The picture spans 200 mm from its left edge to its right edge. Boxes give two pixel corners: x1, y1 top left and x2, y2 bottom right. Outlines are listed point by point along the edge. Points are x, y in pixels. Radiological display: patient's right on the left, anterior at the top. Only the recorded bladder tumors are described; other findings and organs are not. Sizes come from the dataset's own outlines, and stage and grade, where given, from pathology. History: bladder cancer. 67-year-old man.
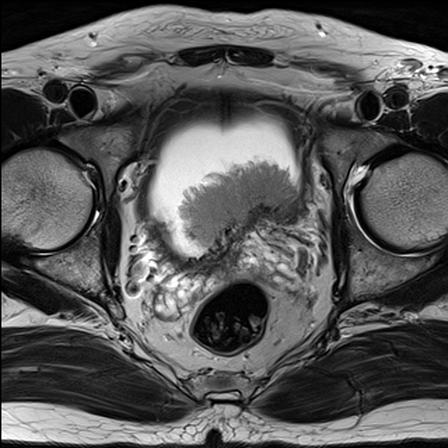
MRI of the pelvis, axial T2-weighted image, whole slice.
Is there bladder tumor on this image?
There is a mass, 57 x 34 mm on this image. This slice lies below its largest section.
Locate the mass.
Box x1=176 y1=155 x2=299 y2=248.